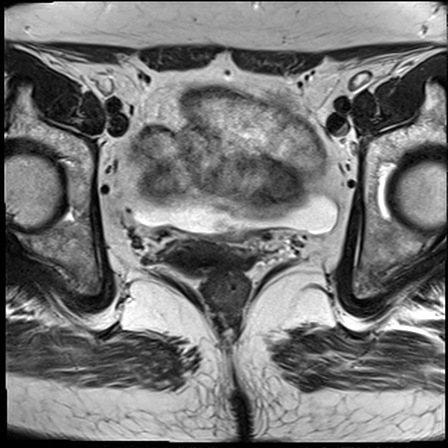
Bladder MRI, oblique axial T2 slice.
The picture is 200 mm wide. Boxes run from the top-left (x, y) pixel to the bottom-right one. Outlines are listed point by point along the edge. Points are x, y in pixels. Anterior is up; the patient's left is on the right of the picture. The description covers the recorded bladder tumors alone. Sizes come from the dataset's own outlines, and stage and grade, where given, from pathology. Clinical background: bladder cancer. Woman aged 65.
The bladder mass is seen at outline 214,217 251,223 254,227 237,231 224,231 217,235 212,231 212,220.
There is a bladder mass, 2.0 x 0.9 cm on this image.
Pathology: non-muscle-invasive bladder cancer, pT1, high grade.